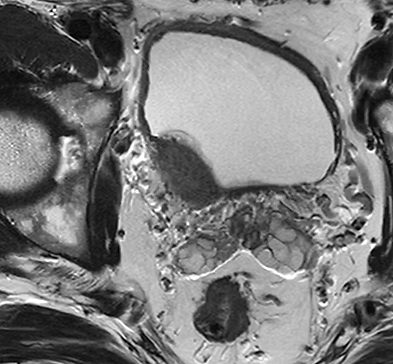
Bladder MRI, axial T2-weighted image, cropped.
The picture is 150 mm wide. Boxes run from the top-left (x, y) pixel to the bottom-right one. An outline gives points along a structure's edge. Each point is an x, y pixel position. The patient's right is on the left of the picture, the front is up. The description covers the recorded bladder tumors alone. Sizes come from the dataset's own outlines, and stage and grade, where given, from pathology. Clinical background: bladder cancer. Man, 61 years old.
A bladder tumor is seen on the patient's right; it measures 3.5 x 2.1 cm on this slice.
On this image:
- Bladder tumor: outline 160,130 184,131 211,161 220,196 208,207 187,211 170,197 154,159 153,145
Recorded pathology: muscle-invasive, T3.